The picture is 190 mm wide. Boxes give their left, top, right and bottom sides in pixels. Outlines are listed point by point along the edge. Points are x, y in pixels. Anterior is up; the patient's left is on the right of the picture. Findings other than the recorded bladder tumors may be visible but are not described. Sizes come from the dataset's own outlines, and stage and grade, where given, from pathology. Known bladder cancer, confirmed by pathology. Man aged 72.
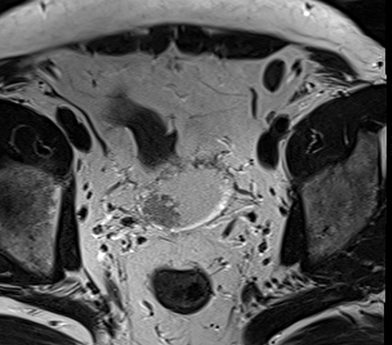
MRI of the bladder, T2-weighted axial section, cropped.
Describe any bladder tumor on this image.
A bladder tumor is seen; it measures 2.2 x 1.9 cm on this slice.
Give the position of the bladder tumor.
Outline (156, 188) (155, 192) (159, 199) (161, 193) (168, 193) (174, 202) (177, 200) (179, 201) (179, 205) (174, 208) (179, 213) (177, 221) (178, 227) (168, 227) (163, 223) (154, 222) (142, 213) (144, 199).
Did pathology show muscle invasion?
Pathology: non-muscle-invasive bladder cancer, pTa, high grade.